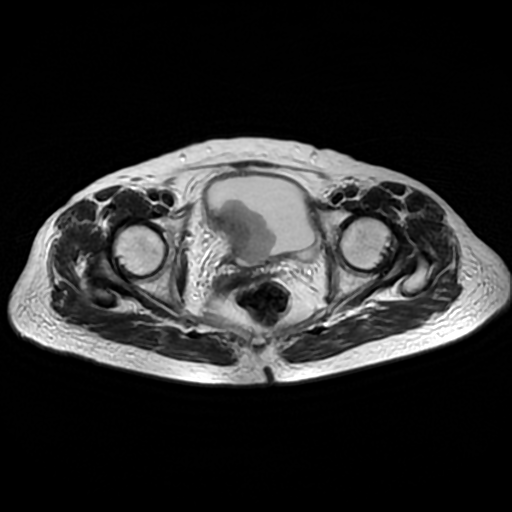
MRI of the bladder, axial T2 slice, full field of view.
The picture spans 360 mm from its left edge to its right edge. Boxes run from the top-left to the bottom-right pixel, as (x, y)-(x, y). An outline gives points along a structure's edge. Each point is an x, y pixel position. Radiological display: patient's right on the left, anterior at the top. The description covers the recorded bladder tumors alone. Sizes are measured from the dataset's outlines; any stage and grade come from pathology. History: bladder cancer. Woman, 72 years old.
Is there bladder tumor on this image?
A bladder tumor is seen; it measures 52 x 42 mm on this slice.
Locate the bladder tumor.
Outline (227, 201) (240, 201) (262, 216) (264, 226) (275, 234) (268, 254) (253, 261) (236, 255) (231, 259) (220, 258) (232, 253) (230, 244) (220, 232) (209, 229) (208, 218) (211, 210) (220, 211).
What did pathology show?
Pathology recorded a high-grade, muscle-invasive tumor (pT2).